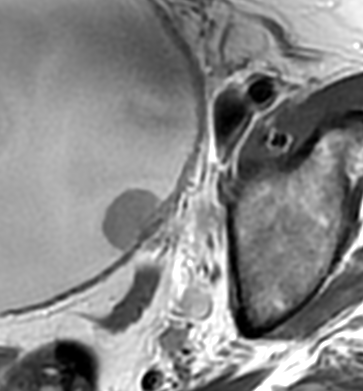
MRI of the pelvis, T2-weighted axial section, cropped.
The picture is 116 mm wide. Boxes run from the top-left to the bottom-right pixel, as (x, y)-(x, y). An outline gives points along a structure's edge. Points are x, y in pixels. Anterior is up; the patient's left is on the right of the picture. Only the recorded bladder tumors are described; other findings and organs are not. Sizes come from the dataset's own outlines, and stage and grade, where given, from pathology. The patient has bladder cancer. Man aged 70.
A bladder tumor is seen on the patient's left; it measures 27 x 17 mm on this slice.
The bladder tumor occupies box (102, 188)-(173, 251).
Pathology result: pT1, invading subepithelial connective tissue; high grade.